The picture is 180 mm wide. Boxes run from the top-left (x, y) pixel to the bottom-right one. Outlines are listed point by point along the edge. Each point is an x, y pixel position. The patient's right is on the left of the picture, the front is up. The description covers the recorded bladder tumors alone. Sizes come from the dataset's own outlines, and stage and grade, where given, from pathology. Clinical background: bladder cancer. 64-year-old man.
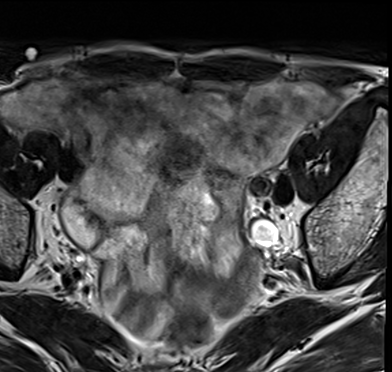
MRI of the bladder, axial T2 slice, magnified view.
[{"name": "bladder tumor", "at": "outline 216,168 229,173 243,184 243,205 235,224 221,232 217,246 213,248 213,228 216,218 220,216 220,207 209,187 209,172"}]
A bladder tumor is seen on the patient's left; it measures 3.8 x 1.7 cm on this slice. This slice lies above its largest section.